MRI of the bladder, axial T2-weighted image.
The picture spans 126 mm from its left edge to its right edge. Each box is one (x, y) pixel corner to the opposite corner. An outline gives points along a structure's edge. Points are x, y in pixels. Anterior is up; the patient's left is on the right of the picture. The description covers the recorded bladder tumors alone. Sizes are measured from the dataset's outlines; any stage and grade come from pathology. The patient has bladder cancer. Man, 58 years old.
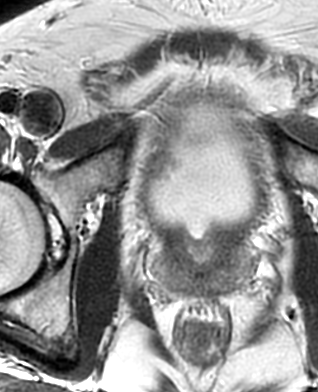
Structures:
- Mass: outline 164,149 180,154 184,158 184,165 171,177 145,180 155,160
A mass is seen; it measures 18 x 12 mm on this slice. Its largest section is on another slice.